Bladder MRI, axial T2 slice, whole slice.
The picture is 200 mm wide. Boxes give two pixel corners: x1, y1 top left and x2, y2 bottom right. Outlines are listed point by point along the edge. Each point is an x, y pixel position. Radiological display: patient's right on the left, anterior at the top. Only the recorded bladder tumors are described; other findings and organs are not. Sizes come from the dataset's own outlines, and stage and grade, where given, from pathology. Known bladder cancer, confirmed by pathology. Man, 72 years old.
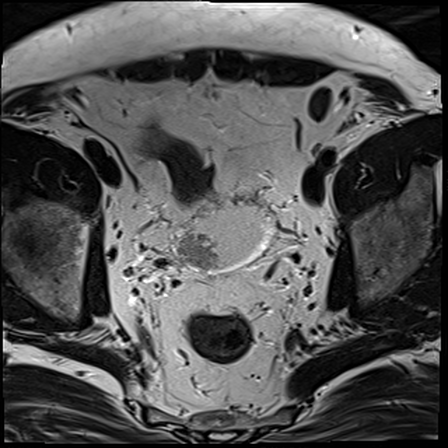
There is a mass, 22 x 19 mm on this image.
[{"name": "mass", "at": "outline 192,227 191,231 195,238 198,233 205,233 212,242 214,240 217,241 217,245 212,248 217,254 214,262 216,269 205,269 199,265 189,263 177,254 179,238"}]
On pathology this was non-muscle-invasive (Ta, non-invasive papillary carcinoma) and high grade.